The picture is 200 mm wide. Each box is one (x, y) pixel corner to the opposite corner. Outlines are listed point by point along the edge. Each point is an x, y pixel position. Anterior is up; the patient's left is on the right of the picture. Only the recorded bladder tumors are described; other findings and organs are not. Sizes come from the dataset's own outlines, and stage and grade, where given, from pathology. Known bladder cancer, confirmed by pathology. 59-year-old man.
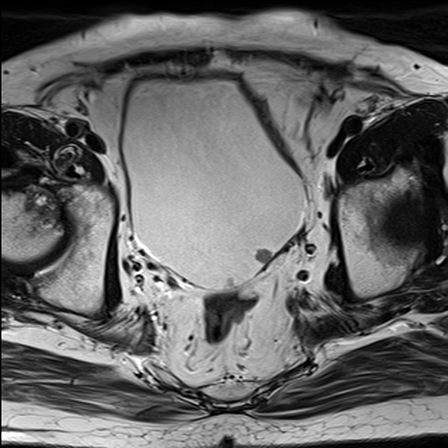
Pelvic MRI, axial T2 slice, full field of view.
Findings: There are two recorded tumor areas on this image, sized in this plane. Area 1: 10 x 7 mm to the patient's left of the midline. Area 2: 6 x 5 mm.
Positions:
- Tumor area 1: box (253, 249) to (273, 264)
- Tumor area 2: box (224, 277) to (233, 286)
On pathology this was non-muscle-invasive (Ta, non-invasive papillary carcinoma) and high grade.